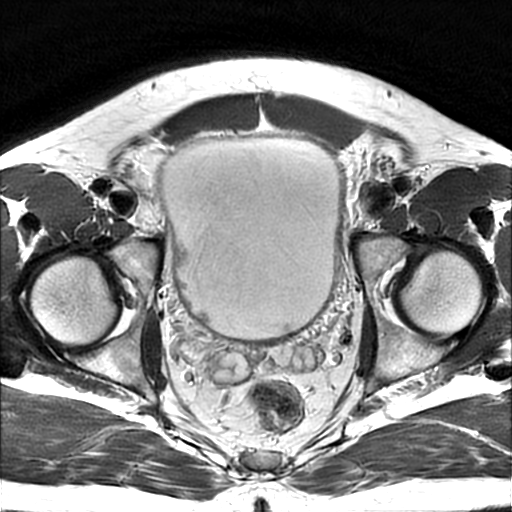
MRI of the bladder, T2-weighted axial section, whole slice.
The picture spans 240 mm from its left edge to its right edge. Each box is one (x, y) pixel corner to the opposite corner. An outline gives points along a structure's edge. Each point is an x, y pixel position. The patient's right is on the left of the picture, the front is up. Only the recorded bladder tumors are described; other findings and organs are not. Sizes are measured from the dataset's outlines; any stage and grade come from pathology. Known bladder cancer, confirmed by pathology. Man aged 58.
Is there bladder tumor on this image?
A bladder tumor is seen to the patient's right of the midline; it measures 41 x 10 mm on this slice.
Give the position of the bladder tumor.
Outline 178,242 182,243 187,252 187,259 178,267 179,277 187,283 186,288 182,292 190,301 194,312 199,310 207,312 209,317 206,323 199,323 188,313 179,293 174,276 174,259.
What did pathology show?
Pathology result: pTa, non-invasive papillary carcinoma; high grade.